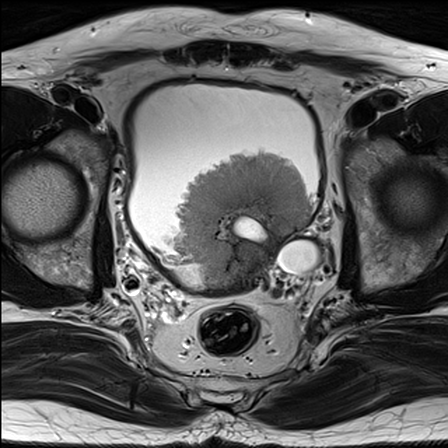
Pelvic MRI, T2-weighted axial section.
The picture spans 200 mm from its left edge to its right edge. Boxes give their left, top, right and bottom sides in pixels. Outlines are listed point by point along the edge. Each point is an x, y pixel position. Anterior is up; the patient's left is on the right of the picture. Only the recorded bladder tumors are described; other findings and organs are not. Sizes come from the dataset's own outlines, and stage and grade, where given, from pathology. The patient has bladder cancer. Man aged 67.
There is a bladder tumor, 7.1 x 5.8 cm on this image.
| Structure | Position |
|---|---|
| bladder tumor | box left=160, top=146, right=313, bottom=287 |
Recorded pathology: muscle-invasive, T4.